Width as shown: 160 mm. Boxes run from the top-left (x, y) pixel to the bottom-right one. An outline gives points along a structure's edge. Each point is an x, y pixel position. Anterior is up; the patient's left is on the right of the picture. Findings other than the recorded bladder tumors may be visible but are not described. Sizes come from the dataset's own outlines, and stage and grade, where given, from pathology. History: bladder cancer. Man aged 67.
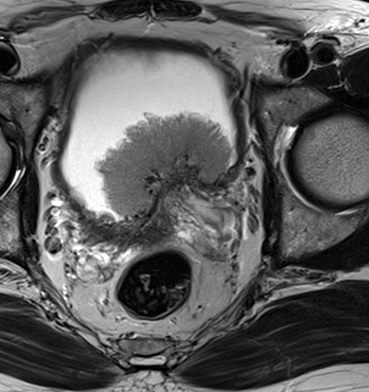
MRI of the pelvis, axial T2-weighted image.
[{"name": "tumor", "at": "outline 182,110 208,114 221,124 229,144 225,169 206,182 173,178 150,195 146,208 130,215 111,212 97,189 100,175 92,167 94,157 114,146 126,126 143,120 143,113 166,117"}]
A tumor measures 62 x 42 mm in this plane.
Pathology recorded a low-grade, muscle-invasive tumor (pT4).